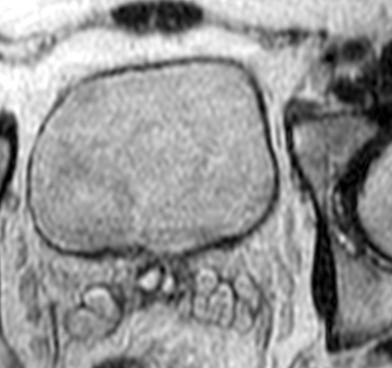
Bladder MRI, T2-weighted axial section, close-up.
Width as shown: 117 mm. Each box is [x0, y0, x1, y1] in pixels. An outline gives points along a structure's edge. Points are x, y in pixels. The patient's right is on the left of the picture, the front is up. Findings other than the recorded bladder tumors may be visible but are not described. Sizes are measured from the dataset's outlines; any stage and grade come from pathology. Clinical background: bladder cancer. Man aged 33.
Findings: A mass is seen on the patient's left; it measures 8 x 6 mm on this slice.
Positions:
- Mass: box [249, 178, 272, 199]
On pathology this was non-muscle-invasive (T1, invading subepithelial connective tissue) and low grade.